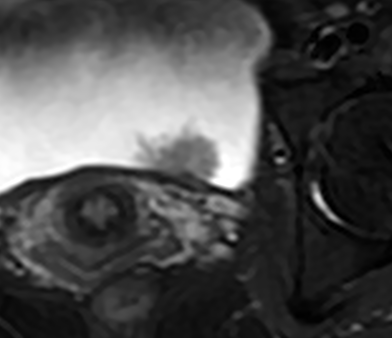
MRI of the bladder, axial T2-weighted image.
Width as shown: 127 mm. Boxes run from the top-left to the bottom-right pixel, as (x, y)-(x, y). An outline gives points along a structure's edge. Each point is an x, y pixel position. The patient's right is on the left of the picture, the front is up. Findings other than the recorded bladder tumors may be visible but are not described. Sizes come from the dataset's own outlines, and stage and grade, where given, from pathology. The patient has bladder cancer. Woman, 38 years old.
A tumor on the patient's left measures 3.0 x 2.0 cm in this plane.
The tumor is seen at outline (188, 119) (195, 119) (203, 135) (218, 150) (221, 162) (215, 165) (210, 180) (193, 178) (183, 170) (157, 170) (132, 157) (142, 152) (135, 135) (140, 132) (142, 137) (175, 137) (180, 132) (180, 125).
Pathology: non-muscle-invasive bladder cancer, pTa, high grade.